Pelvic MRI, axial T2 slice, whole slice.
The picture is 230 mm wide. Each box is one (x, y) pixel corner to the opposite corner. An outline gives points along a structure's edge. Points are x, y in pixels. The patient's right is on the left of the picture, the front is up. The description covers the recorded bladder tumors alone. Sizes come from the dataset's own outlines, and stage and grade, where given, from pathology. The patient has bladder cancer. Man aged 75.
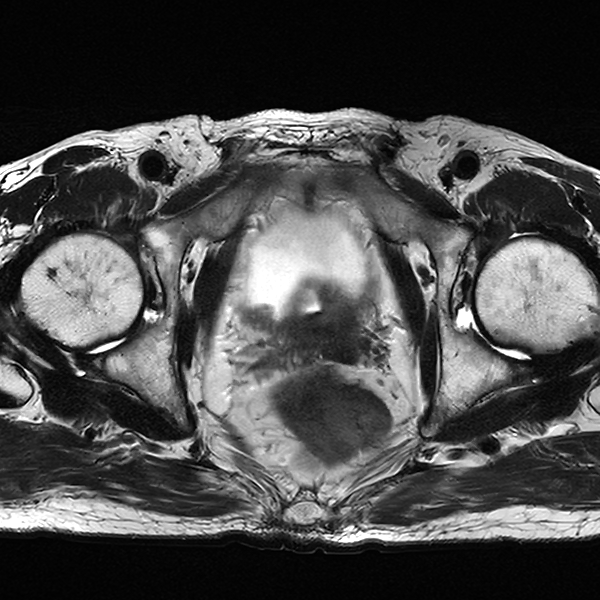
Mass: box (246, 304) to (273, 320).
A mass measures 11 x 6 mm in this plane. Its largest section is on another slice.